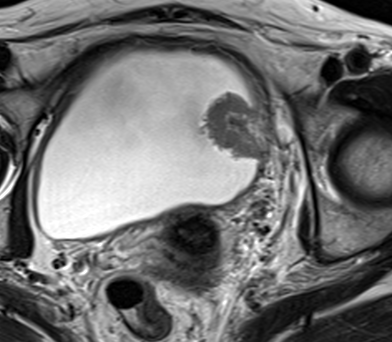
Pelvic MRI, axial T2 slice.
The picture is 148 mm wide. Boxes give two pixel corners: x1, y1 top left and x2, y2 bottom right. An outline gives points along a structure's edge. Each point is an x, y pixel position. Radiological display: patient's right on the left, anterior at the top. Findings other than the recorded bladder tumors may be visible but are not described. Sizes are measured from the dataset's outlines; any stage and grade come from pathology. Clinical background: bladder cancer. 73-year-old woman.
A bladder mass to the patient's left of the midline measures 31 x 25 mm in this plane.
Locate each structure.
Bladder mass: outline 226,92 246,97 246,102 259,110 268,141 263,161 258,158 231,160 228,148 221,153 215,146 208,146 208,138 203,133 196,133 195,125 198,118 206,113 215,97.
Pathology: non-muscle-invasive bladder cancer, pTa, high grade.